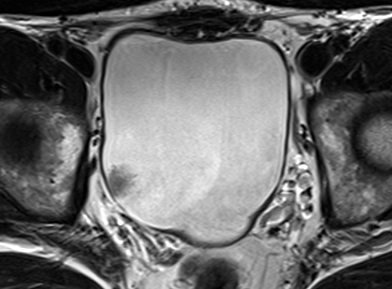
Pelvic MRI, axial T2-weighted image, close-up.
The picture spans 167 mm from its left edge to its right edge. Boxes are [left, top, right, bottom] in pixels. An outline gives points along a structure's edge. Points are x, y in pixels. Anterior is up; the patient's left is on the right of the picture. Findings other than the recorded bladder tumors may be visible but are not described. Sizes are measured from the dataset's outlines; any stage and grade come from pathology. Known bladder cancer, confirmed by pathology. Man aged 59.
Findings: There is a bladder mass to the patient's right of the midline, 1.6 x 1.3 cm on this image.
On this image:
- Bladder mass: box [106, 163, 137, 197]
Pathology: non-muscle-invasive bladder cancer, pT1, low grade.